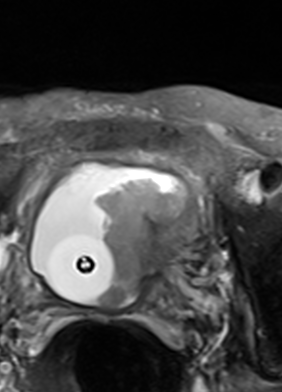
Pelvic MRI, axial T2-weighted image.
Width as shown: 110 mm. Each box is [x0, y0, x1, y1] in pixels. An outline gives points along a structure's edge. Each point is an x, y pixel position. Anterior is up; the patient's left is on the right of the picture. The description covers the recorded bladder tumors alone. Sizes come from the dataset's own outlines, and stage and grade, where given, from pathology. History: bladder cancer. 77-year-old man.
A mass is seen; it measures 5.9 x 3.5 cm on this slice.
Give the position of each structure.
The mass is seen at outline 139,178 155,182 162,191 170,191 174,180 182,180 185,203 147,265 143,292 124,305 105,307 97,299 108,288 114,261 106,247 106,214 101,193.
Pathology: muscle-invasive bladder cancer, pT4, high grade.